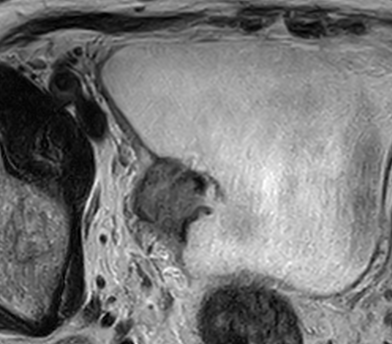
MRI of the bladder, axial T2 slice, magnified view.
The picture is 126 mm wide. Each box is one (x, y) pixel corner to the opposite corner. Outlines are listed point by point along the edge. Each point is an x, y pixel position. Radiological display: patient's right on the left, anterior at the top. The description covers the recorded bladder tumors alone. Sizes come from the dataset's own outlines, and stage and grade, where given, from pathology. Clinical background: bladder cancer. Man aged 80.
[{"name": "mass", "at": "outline 161,155 195,165 209,188 209,206 188,228 185,239 188,250 172,258 157,245 130,209 141,179 154,160"}]
There is a mass to the patient's right of the midline, 34 x 26 mm on this image.
Pathology: muscle-invasive bladder cancer, pT3, high grade.